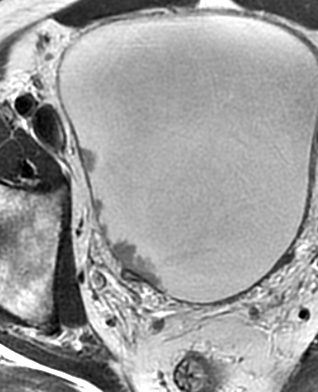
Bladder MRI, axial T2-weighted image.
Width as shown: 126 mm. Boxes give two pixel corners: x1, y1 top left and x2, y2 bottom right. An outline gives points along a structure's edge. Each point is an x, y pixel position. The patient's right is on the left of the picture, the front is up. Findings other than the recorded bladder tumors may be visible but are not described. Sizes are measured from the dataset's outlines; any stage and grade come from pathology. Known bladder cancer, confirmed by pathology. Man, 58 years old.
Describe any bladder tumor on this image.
Four tumor areas are recorded; sizes are in this plane. Area 1: 29 x 11 mm to the patient's right of the midline. Area 2: 10 x 6 mm to the patient's right of the midline. Area 3: 6 x 4 mm to the patient's right of the midline. Area 4: 4 x 2 mm to the patient's right of the midline.
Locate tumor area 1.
Outline 113,241 128,241 134,245 139,255 154,269 158,281 164,288 163,292 160,292 141,278 123,269 121,261 111,251 111,243.
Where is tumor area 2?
Box x1=82 y1=148 x2=96 y2=170.
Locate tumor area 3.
Box x1=92 y1=197 x2=102 y2=212.
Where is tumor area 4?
Box x1=102 y1=226 x2=106 y2=234.
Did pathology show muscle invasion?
Recorded pathology: non-muscle-invasive, Ta.